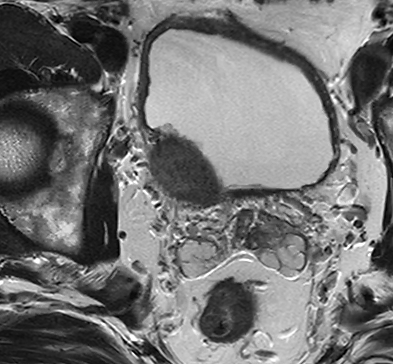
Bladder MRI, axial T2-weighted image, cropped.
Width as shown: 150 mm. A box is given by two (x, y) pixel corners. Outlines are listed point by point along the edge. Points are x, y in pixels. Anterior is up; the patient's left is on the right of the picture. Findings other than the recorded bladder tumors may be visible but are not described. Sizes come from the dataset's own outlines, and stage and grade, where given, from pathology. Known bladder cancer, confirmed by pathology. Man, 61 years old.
Findings: A bladder mass is seen on the patient's right; it measures 39 x 22 mm on this slice.
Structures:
- Bladder mass: box (148, 123)-(220, 206)
Pathology: muscle-invasive bladder cancer, pT3, high grade.